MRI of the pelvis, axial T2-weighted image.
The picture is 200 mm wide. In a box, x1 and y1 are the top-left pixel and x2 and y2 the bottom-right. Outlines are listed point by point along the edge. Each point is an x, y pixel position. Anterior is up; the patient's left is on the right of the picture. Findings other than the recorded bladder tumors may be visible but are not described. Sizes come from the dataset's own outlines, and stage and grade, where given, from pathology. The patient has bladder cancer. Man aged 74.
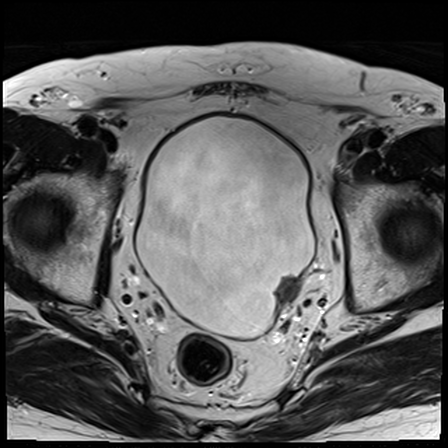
A bladder mass is seen to the patient's left of the midline; it measures 20 x 10 mm on this slice.
[{"name": "bladder mass", "at": "outline 284,275 298,275 298,289 289,301 282,303 279,311 276,312 276,298 273,290"}]
Pathology: muscle-invasive bladder cancer, pT3, high grade.